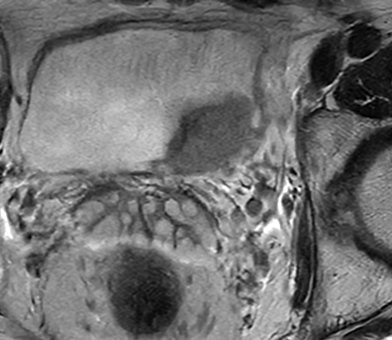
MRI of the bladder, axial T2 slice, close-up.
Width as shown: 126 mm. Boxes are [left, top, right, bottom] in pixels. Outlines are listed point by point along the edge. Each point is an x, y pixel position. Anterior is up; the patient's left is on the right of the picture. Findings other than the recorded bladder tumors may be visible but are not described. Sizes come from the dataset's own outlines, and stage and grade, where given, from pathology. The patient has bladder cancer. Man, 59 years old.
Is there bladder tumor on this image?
A mass on the patient's left measures 35 x 20 mm in this plane.
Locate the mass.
Box [161, 95, 251, 175].
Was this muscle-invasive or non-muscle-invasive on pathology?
Pathology: muscle-invasive bladder cancer, pT3, high grade.